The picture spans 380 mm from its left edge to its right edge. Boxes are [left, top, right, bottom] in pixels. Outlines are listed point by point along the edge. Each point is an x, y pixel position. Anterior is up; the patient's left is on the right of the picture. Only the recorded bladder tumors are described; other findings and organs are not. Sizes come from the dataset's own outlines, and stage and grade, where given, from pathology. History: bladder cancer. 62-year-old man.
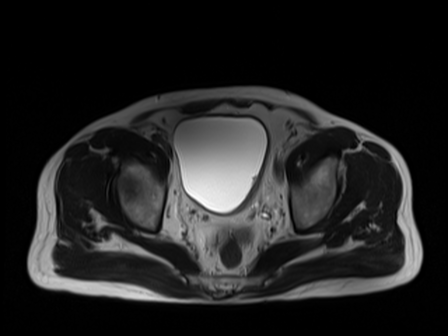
MRI of the bladder, axial T2 slice, whole slice.
There is a bladder tumor on the patient's left, 10 x 5 mm on this image. Its largest section is on another slice.
On this image:
- Bladder tumor: box [251, 175, 257, 184]